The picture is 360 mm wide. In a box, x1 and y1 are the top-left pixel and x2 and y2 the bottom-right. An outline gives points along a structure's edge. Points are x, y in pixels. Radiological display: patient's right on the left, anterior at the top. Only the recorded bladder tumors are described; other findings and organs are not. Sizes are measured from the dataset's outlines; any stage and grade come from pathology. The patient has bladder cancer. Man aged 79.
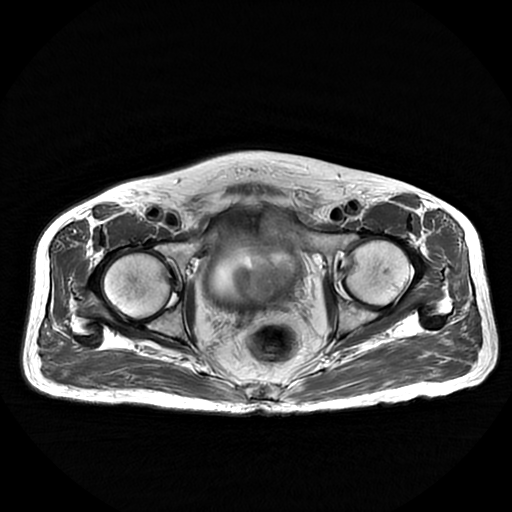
Pelvic MRI, axial T2 slice, full field of view.
A bladder tumor measures 3.7 x 3.5 cm in this plane.
The bladder tumor is seen at box x1=253 y1=253 x2=297 y2=297.
On pathology this was muscle-invasive (T2, invading muscle) and high grade.